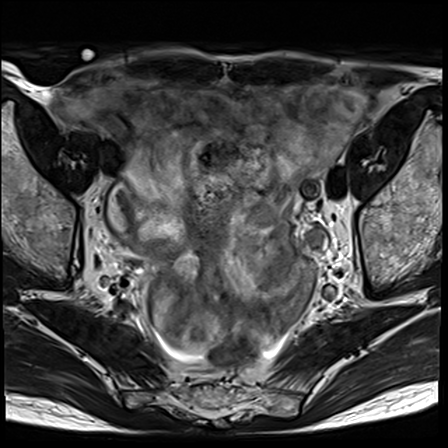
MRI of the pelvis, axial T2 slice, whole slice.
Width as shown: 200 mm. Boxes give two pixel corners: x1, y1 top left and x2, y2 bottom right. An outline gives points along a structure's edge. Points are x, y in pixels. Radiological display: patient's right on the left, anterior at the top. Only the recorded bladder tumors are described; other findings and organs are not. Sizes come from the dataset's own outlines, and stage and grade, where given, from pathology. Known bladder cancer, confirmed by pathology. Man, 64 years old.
Two tumor areas are recorded; sizes are in this plane. Area 1: 4.4 x 3.0 cm on the patient's left, largest section on another slice. Area 2: 1.3 x 1.2 cm to the patient's left of the midline.
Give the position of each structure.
Tumor area 1 lies at outline 261,196 291,224 297,258 289,275 263,294 234,265 231,252 233,226.
Tumor area 2 lies at outline 314,226 322,227 326,235 324,247 312,252 301,231.